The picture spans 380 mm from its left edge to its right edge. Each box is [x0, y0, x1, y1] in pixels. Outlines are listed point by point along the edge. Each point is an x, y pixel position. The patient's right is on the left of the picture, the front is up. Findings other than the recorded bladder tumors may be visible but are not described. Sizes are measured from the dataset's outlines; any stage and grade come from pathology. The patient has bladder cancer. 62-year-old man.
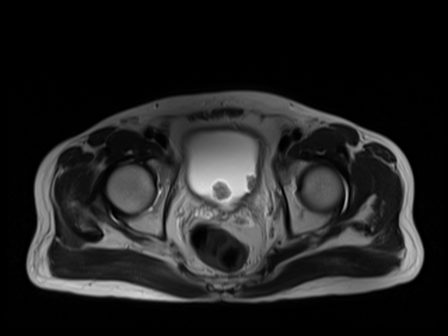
MRI of the bladder, axial T2 slice, full field of view.
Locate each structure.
Tumor area 1 lies at outline 217,181 223,181 228,186 231,191 230,196 224,199 217,199 212,195 212,186.
Tumor area 2 occupies outline 247,175 252,175 254,177 256,177 255,185 251,191 249,191 247,186 247,178 245,177.
There are two recorded tumor areas on this image, sized in this plane. Area 1: 19 x 17 mm. Area 2: 15 x 11 mm to the patient's left of the midline.
Pathology, the same for each: non-muscle-invasive, pT1, high grade.